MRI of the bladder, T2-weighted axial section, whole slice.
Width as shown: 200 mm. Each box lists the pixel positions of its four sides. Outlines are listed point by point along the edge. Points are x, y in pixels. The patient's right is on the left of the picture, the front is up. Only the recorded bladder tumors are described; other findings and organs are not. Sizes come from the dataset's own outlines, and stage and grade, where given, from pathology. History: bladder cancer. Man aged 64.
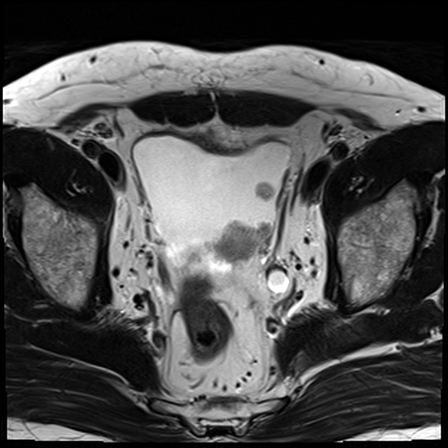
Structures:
- Tumor area 1: outline (230, 220) (240, 220) (251, 227) (256, 227) (259, 220) (275, 220) (272, 223) (269, 252) (259, 255) (258, 244) (249, 259) (237, 259) (231, 263) (217, 263) (214, 256) (203, 248) (203, 244) (206, 244) (213, 237) (220, 240) (224, 233) (224, 227)
- Tumor area 2: box left=252, top=182, right=276, bottom=199
- Tumor area 3: box left=255, top=182, right=275, bottom=201
Three tumor areas are recorded; sizes are in this plane. Area 1: 3.5 x 2.1 cm, above its largest section. Area 2: 1.2 x 0.9 cm on the patient's left. Area 3: 1.0 x 0.8 cm on the patient's left. The recorded areas partly overlap.
Each is recorded as non-muscle-invasive (pTa), high grade.